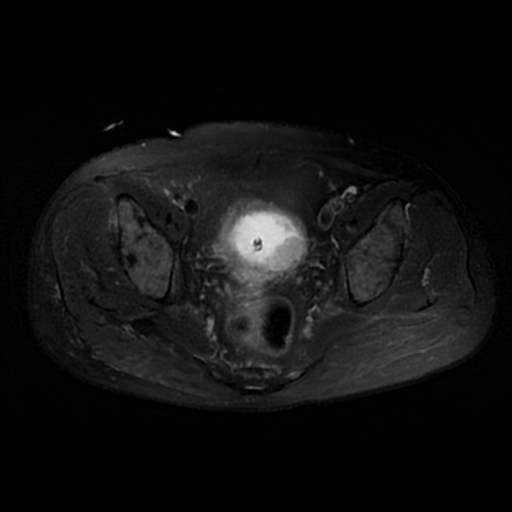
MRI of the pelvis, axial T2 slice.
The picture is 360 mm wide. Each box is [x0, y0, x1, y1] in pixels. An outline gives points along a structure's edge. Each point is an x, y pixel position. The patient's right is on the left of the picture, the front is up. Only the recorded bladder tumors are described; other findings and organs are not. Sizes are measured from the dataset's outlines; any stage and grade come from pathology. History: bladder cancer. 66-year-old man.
There is a bladder mass on the patient's left, 36 x 23 mm on this image.
Bladder mass: box [259, 237, 304, 271].
On pathology this was non-muscle-invasive (T1, invading subepithelial connective tissue) and low grade.